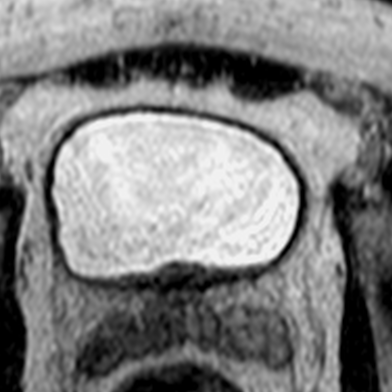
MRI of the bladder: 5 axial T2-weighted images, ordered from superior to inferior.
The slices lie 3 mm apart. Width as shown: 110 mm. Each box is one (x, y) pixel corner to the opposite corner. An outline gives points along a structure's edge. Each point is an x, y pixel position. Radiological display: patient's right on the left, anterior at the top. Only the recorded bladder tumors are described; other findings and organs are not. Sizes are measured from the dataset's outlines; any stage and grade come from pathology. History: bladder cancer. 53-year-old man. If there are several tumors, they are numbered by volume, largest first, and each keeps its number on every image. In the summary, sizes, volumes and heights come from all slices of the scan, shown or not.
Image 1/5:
This image lies above the recorded tumor.
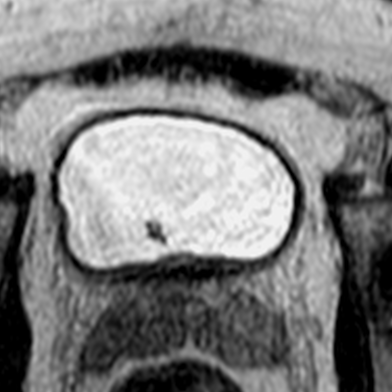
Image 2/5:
There is a mass, 10 x 7 mm on this image. Position: mass box (142, 221) to (166, 245).
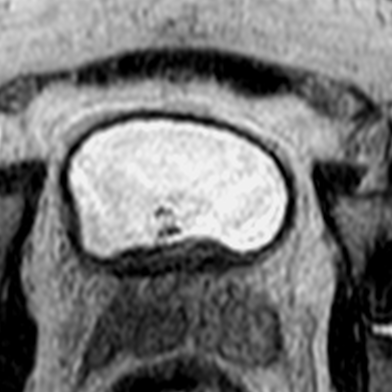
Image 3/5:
A mass measures 1.1 x 0.9 cm in this plane. Position: mass box (152, 207) to (181, 243).
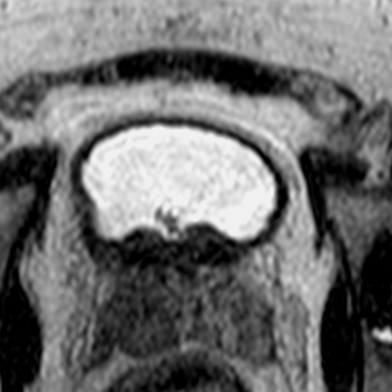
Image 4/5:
A mass measures 1.1 x 0.7 cm in this plane. Position: mass box (155, 207) to (185, 237).
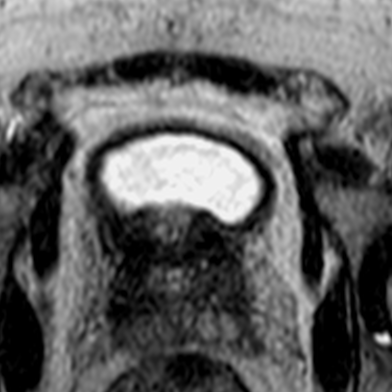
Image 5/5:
This image lies below the recorded tumor.
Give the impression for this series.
There is one recorded bladder tumor. The tumor: 1.1 x 0.9 cm; largest cross-section at or near image 3. Recorded pathology: non-muscle-invasive, Ta.